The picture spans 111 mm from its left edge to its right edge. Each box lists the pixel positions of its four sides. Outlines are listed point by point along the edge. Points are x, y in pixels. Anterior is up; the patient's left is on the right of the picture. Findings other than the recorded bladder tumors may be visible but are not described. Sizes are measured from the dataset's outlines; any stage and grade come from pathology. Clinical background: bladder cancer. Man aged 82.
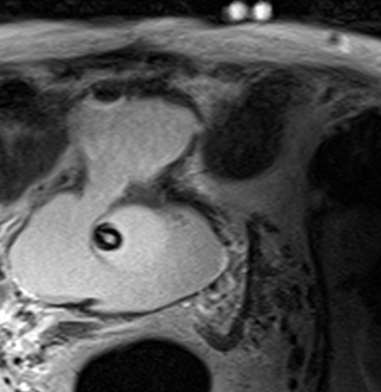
Pelvic MRI, axial T2-weighted image, cropped.
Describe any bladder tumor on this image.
There is a mass, 21 x 10 mm on this image. Its largest section is on another slice.
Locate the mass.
Box left=111, top=167, right=173, bottom=205.